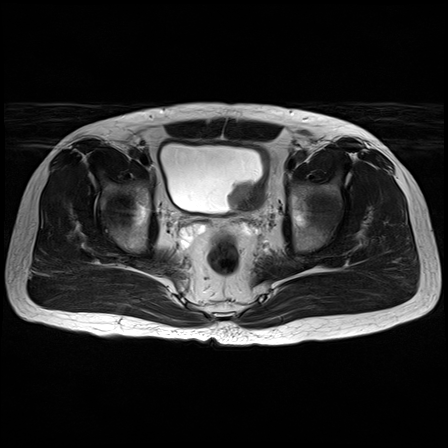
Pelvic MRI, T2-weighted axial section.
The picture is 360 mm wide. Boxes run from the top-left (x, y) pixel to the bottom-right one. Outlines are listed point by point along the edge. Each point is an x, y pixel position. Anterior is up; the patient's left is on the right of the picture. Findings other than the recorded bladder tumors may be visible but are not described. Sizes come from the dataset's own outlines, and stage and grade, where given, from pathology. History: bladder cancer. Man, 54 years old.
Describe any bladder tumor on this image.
A bladder tumor is seen to the patient's left of the midline; it measures 34 x 25 mm on this slice.
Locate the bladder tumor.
Outline 247,180 261,182 263,185 261,197 253,206 230,209 226,197 233,188 232,184.
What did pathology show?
Pathology recorded a high-grade, muscle-invasive tumor (pT2).